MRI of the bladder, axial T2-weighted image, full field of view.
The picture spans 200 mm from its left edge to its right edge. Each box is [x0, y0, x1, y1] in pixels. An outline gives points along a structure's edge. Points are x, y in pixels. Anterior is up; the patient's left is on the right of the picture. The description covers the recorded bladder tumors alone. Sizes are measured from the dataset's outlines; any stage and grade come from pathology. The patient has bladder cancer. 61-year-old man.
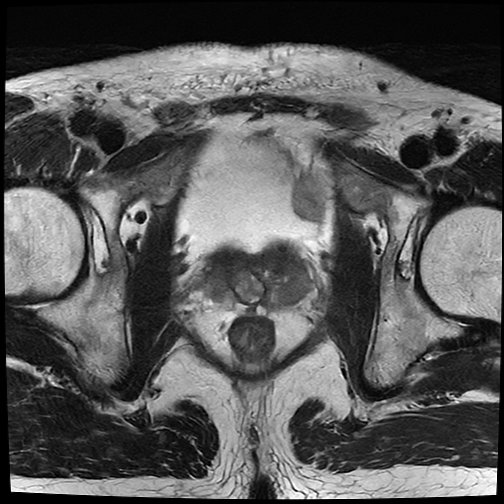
Findings: A mass is seen to the patient's left of the midline; it measures 22 x 15 mm on this slice. Its largest section is on another slice.
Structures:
- Mass: box [291, 171, 324, 223]